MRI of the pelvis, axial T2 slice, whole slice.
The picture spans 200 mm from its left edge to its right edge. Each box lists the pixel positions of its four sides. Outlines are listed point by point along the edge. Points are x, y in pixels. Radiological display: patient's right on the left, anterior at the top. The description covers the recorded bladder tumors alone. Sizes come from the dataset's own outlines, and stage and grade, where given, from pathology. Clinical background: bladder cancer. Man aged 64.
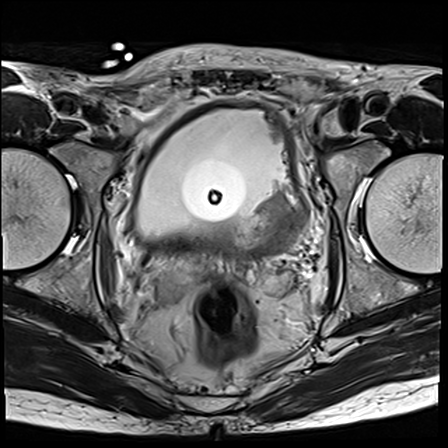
Findings: A bladder tumor on the patient's left measures 41 x 29 mm in this plane. This slice lies below its largest section.
Structures:
- Bladder tumor: box left=230, top=176, right=306, bottom=258